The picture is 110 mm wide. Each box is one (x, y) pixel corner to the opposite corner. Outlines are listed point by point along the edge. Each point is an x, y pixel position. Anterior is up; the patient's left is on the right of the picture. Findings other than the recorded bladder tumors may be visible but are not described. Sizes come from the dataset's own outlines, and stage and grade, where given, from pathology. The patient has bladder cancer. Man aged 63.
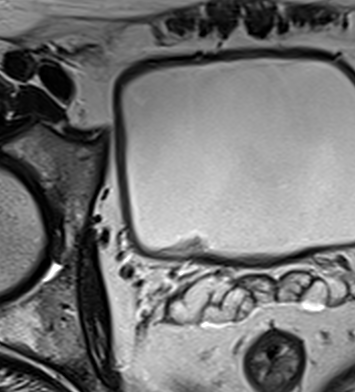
MRI of the pelvis, axial T2 slice, cropped.
A tumor to the patient's right of the midline measures 1.6 x 0.6 cm in this plane. It is larger on other slices.
The tumor occupies box (158, 237) to (207, 254).